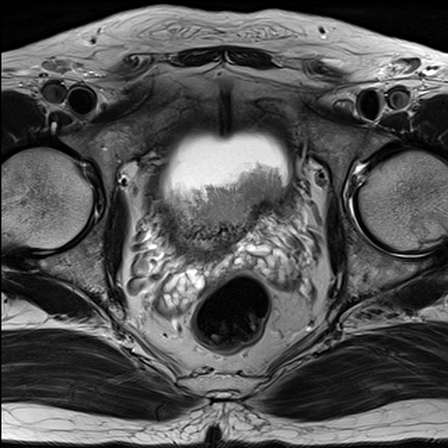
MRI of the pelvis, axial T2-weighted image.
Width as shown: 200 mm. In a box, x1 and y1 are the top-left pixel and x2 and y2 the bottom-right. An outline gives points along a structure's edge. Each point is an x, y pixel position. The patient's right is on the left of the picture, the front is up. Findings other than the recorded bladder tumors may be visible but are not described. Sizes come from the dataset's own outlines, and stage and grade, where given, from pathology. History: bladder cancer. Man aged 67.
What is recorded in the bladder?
There is a tumor, 53 x 30 mm on this image. Its largest section is on another slice.
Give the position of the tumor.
Box x1=171 y1=160 x2=286 y2=234.